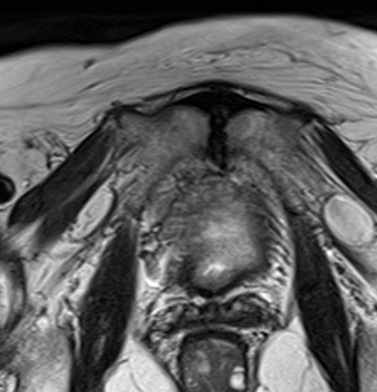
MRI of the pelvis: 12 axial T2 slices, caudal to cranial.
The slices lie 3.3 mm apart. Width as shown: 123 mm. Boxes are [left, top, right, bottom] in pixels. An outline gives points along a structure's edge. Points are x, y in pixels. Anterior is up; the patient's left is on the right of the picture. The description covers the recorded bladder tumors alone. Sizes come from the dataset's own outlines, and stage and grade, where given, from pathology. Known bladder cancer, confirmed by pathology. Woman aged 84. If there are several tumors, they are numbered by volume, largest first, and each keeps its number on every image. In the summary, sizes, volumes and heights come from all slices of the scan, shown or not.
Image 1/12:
This image lies below the recorded tumor.
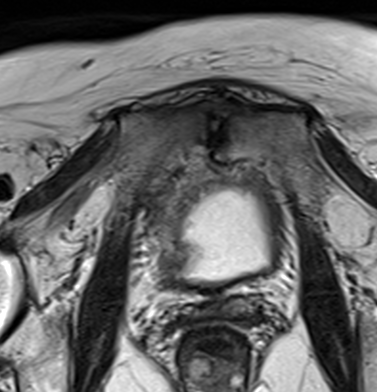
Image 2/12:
Two tumor areas are recorded; sizes are in this plane. Tumor (larger area) at box [176, 238, 204, 275]: 13 x 10 mm, below its largest section. Tumor (smaller area) at box [178, 215, 192, 235]: 8 x 5 mm.
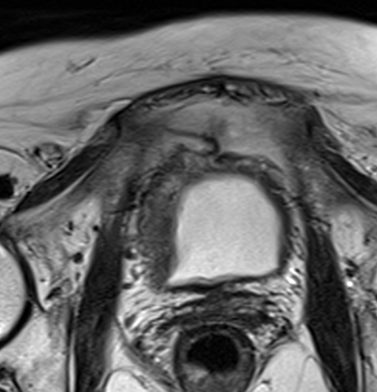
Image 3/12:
A tumor measures 32 x 13 mm in this plane. It is larger on other slices. Position: tumor box [153, 193, 187, 286].
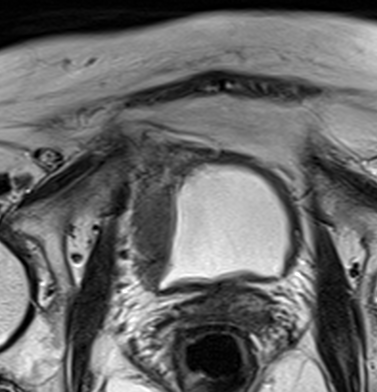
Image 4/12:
A tumor to the patient's right of the midline measures 31 x 16 mm in this plane. Position: tumor box [138, 184, 175, 275].
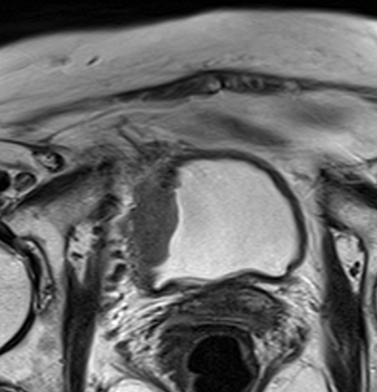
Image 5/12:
A tumor is seen to the patient's right of the midline; it measures 34 x 14 mm on this slice. Position: tumor box [138, 169, 181, 267].
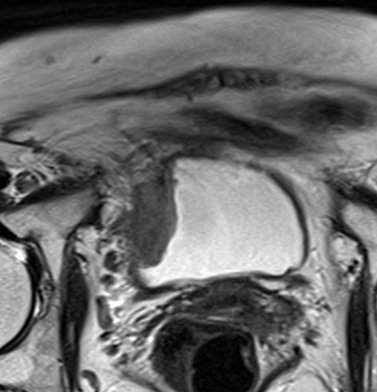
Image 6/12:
A tumor is seen to the patient's right of the midline; it measures 36 x 14 mm on this slice. Position: tumor box [138, 163, 179, 267].
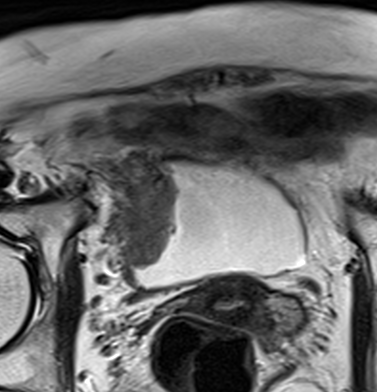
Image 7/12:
A tumor is seen to the patient's right of the midline; it measures 37 x 18 mm on this slice. Position: tumor box [128, 165, 179, 273].
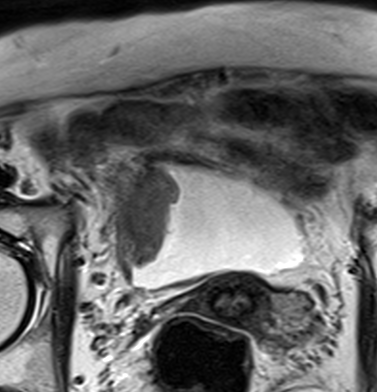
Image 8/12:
A tumor is seen to the patient's right of the midline; it measures 35 x 16 mm on this slice. Position: tumor box [123, 165, 179, 269].
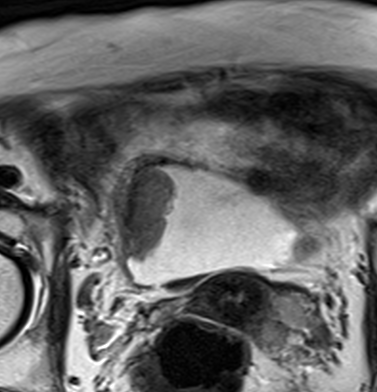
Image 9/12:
There is a tumor on the patient's right, 33 x 14 mm on this image. Position: tumor box [130, 165, 175, 263].
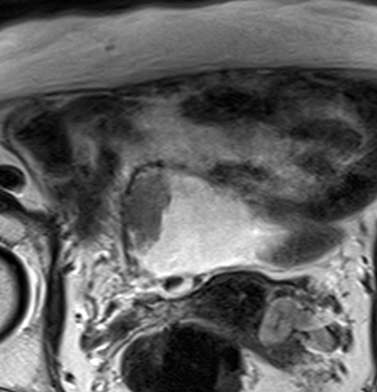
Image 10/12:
There is a tumor to the patient's right of the midline, 28 x 16 mm on this image. Position: tumor box [126, 172, 171, 254].
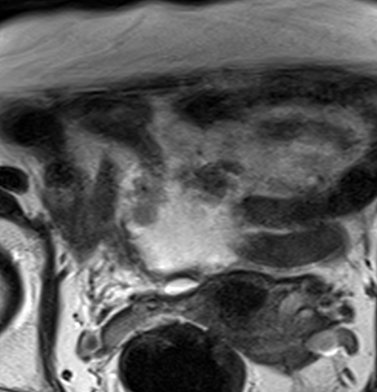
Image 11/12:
A tumor is seen on the patient's right; it measures 18 x 13 mm on this slice. Its largest section is on another slice. Position: tumor box [132, 174, 169, 229].
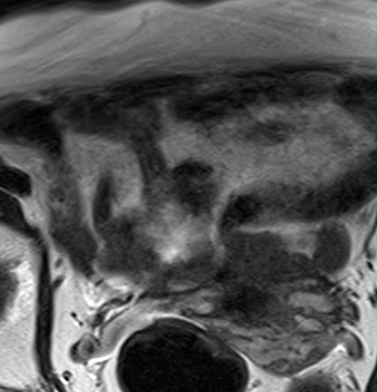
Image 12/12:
The slice passes just above the recorded tumor.
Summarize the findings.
- There is one recorded bladder tumor.
- The tumor: 37 x 18 x 33 mm on the patient's right, about 9 mL; largest cross-section at or near image 7.
- Recorded pathology: muscle-invasive, T3.